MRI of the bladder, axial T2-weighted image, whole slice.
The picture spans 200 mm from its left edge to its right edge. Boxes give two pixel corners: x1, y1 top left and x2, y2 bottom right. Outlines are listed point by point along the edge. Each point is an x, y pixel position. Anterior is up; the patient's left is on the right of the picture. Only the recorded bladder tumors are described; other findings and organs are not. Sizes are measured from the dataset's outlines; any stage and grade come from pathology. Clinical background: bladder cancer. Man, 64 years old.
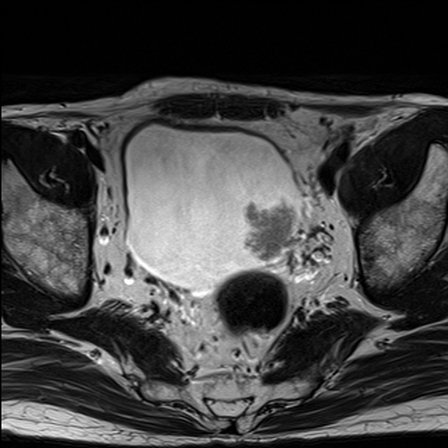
There is a tumor to the patient's left of the midline, 32 x 27 mm on this image.
The tumor is seen at outline 282,193 296,210 293,235 277,255 258,259 245,251 247,224 240,212 245,199 254,199 265,206.
On pathology this was non-muscle-invasive (Ta, non-invasive papillary carcinoma) and low grade.